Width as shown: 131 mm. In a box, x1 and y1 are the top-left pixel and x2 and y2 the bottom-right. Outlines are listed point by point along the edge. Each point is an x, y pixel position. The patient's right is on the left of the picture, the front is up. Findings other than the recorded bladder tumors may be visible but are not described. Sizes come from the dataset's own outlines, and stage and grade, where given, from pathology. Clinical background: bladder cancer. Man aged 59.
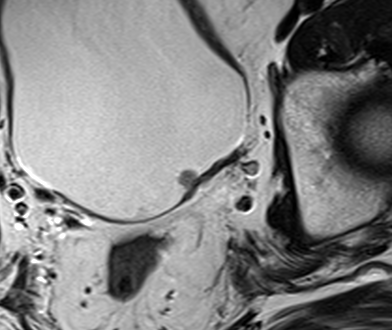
MRI of the bladder, T2-weighted axial section, close-up.
Two tumor areas are recorded; sizes are in this plane. Area 1: 9 x 7 mm on the patient's left. Area 2: 4 x 3 mm.
[{"name": "tumor area 1", "at": "box x1=176 y1=169 x2=200 y2=188"}, {"name": "tumor area 2", "at": "box x1=137 y1=208 x2=145 y2=215"}]
Pathology recorded a high-grade, non-muscle-invasive tumor (pTa).